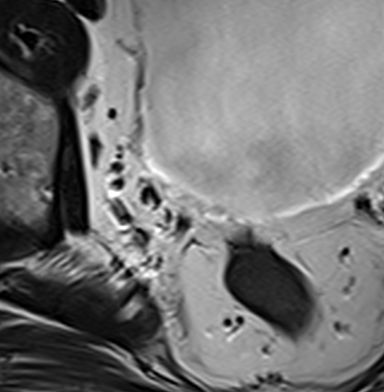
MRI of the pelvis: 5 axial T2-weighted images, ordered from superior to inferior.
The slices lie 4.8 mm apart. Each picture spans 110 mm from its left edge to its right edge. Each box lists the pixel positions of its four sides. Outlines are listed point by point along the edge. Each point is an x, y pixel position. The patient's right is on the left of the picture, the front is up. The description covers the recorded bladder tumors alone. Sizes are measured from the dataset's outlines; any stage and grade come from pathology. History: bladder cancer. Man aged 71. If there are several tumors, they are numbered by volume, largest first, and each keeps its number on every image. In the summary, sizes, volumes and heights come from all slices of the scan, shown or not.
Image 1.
This image lies above the recorded tumors.
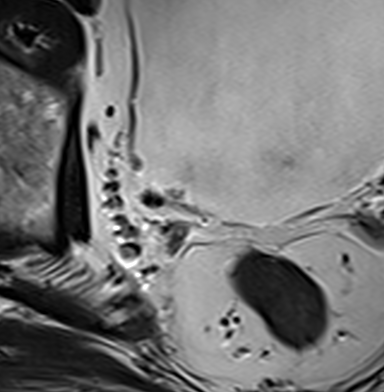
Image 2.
Three tumor areas are recorded; sizes are in this plane. Tumor 1 at box left=132, top=154, right=143, bottom=172: 6 x 3 mm on the patient's right, largest section on another slice. Tumor 2 at box left=163, top=190, right=184, bottom=201: 7 x 5 mm on the patient's right. Tumor 3 at outline (150, 186) (157, 188) (159, 195) (147, 188): 5 x 2 mm to the patient's right of the midline.
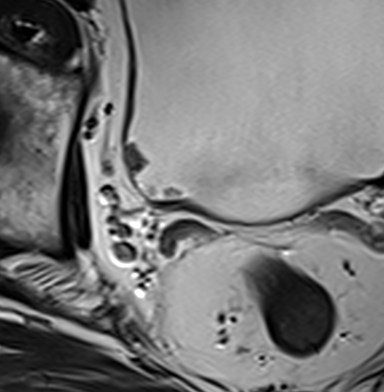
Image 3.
There are three recorded tumor areas on this image, sized in this plane. Tumor 1 at box left=127, top=139, right=148, bottom=172: 10 x 6 mm to the patient's right of the midline. Tumor 2 at box left=161, top=187, right=184, bottom=198: 7 x 4 mm on the patient's right. Tumor 3 at box left=149, top=183, right=158, bottom=196: 4 x 4 mm on the patient's right.
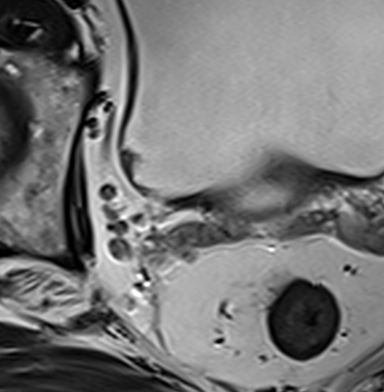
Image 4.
Tumor 1 at box left=123, top=147, right=141, bottom=174: 9 x 7 mm on the patient's right.
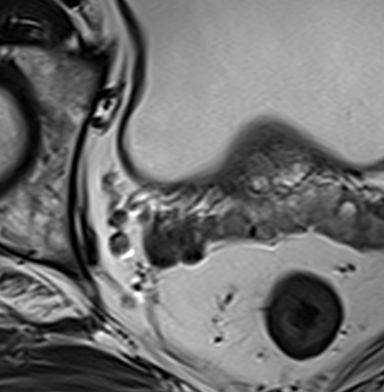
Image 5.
The slice passes just below the recorded tumors.
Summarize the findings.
- There are three recorded bladder tumors.
- Tumor 1: 1.0 x 0.6 x 1.4 cm on the patient's right; largest cross-section at or near image 3.
- Tumor 2: 7 x 5 mm on the patient's right; largest cross-section at or near image 2.
- Tumor 3: 4 x 4 mm on the patient's right; largest cross-section at or near image 3.
- Each is recorded as non-muscle-invasive (pTa), high grade.